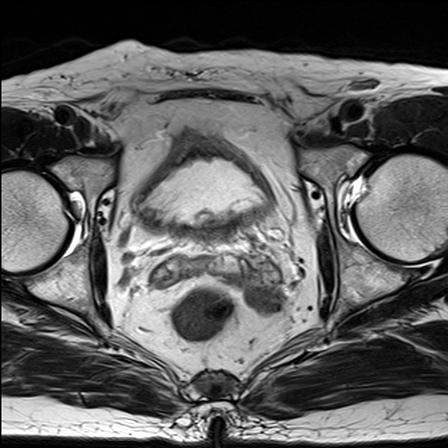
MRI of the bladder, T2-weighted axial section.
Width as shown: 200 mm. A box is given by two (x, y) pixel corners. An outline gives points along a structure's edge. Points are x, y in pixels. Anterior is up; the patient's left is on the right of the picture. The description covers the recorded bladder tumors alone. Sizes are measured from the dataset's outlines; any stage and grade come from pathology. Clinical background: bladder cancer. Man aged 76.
A bladder mass is seen; it measures 20 x 8 mm on this slice.
The bladder mass occupies outline (203, 207) (210, 209) (217, 214) (227, 210) (235, 210) (235, 212) (234, 216) (227, 216) (223, 220) (217, 220) (207, 213) (202, 213) (195, 221) (193, 213).
Pathology result: pT2, invading muscle; high grade.